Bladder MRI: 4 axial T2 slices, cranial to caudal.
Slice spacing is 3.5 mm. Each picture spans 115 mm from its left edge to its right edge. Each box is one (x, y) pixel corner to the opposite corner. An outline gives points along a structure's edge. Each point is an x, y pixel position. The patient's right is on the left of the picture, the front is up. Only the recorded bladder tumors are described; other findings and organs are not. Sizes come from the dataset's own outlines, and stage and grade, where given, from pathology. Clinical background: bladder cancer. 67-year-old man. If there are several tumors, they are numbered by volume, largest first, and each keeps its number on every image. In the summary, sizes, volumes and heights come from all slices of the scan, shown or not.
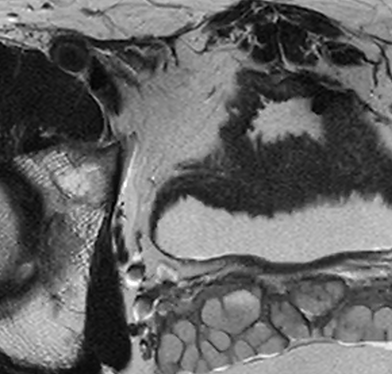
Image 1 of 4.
The slice passes just above the recorded tumor.
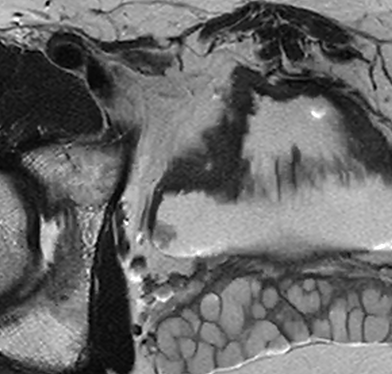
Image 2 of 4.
A bladder tumor is seen on the patient's right; it measures 9 x 7 mm on this slice. Position: bladder tumor box (153, 219) to (176, 249).
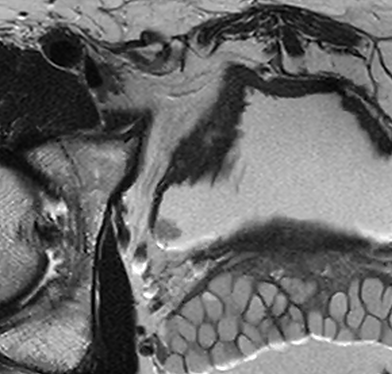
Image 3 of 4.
A bladder tumor on the patient's right measures 9 x 8 mm in this plane. Position: bladder tumor box (154, 218) to (182, 241).
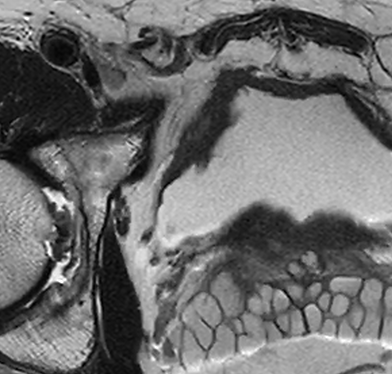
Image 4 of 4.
This image lies below the recorded tumor.
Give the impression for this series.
There is one recorded bladder tumor. The tumor: 9 x 8 mm to the patient's right of the midline; largest cross-section at or near image 3. Pathology: non-muscle-invasive bladder cancer, pTa, low grade.